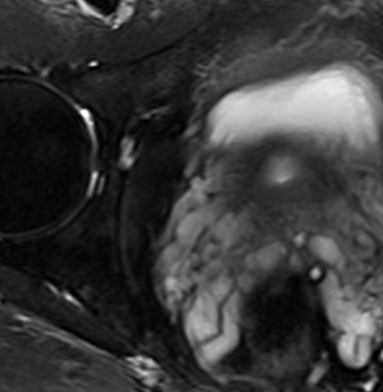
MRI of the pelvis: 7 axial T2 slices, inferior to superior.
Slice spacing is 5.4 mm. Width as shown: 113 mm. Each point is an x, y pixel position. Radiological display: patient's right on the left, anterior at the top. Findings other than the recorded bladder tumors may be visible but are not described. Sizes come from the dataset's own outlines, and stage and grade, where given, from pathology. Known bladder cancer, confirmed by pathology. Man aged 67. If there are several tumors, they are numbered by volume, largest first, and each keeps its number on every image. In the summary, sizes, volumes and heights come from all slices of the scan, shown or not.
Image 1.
This image lies below the recorded tumor.
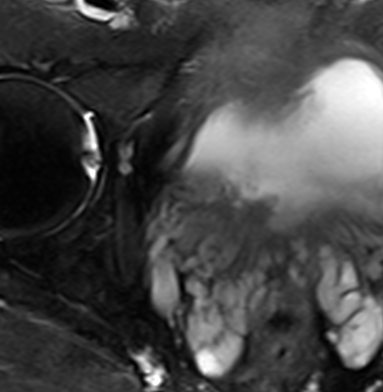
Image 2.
A bladder tumor is seen on the patient's right; it measures 3.1 x 2.3 cm on this slice. Position: bladder tumor (216, 209).
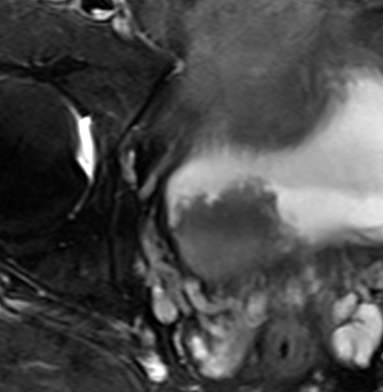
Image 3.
There is a bladder tumor on the patient's right, 4.1 x 3.5 cm on this image. Position: bladder tumor (224, 237).
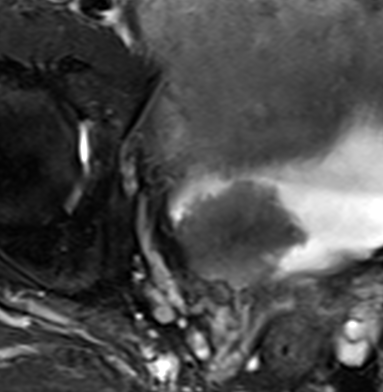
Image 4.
A bladder tumor to the patient's right of the midline measures 3.9 x 3.3 cm in this plane. Position: bladder tumor (237, 234).
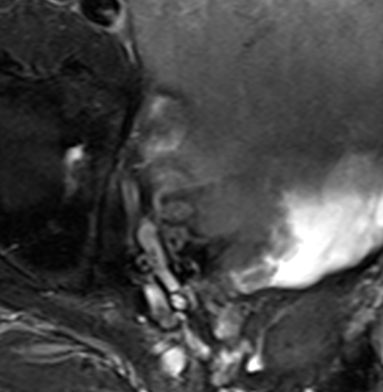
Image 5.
There is a bladder tumor, 3.7 x 3.4 cm on this image. Position: bladder tumor (244, 224).
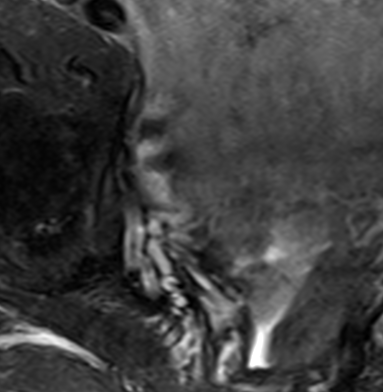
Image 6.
A bladder tumor measures 2.8 x 1.9 cm in this plane. Its largest section is on another slice. Position: bladder tumor (242, 229).
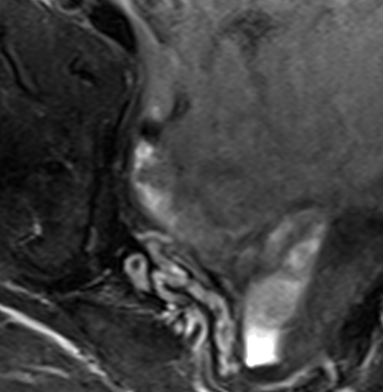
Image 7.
This image lies above the recorded tumor.
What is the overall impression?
A single bladder tumor is recorded. The tumor: 4.1 x 3.5 x 2.7 cm to the patient's right of the midline, about 18 mL; largest cross-section at or near image 3. On pathology this was non-muscle-invasive (Ta, non-invasive papillary carcinoma) and low grade.